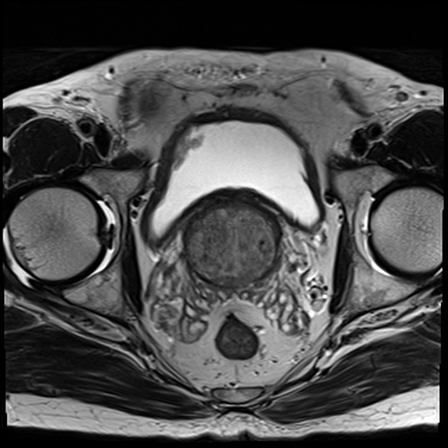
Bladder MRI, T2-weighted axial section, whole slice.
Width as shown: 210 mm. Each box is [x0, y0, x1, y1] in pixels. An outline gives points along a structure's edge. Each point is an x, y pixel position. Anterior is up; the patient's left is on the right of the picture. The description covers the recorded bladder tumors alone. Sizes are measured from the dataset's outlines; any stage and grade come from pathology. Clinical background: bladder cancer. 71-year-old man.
Findings: A bladder mass on the patient's right measures 25 x 12 mm in this plane.
Structures:
- Bladder mass: outline 191,126 200,126 196,130 193,128 189,132 189,137 192,139 203,133 203,142 198,151 193,151 189,149 185,156 185,161 181,164 177,171 174,171 172,170 175,158 174,147 177,146 177,142 182,136 182,133
Pathology: non-muscle-invasive bladder cancer, pTa, low grade.